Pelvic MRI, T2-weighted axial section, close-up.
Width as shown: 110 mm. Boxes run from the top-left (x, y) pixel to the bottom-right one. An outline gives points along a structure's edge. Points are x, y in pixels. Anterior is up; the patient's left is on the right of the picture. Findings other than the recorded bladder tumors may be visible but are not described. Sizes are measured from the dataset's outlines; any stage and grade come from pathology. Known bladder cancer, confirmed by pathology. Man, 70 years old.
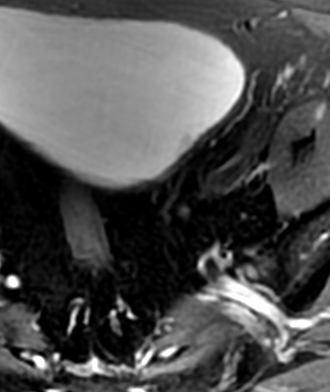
A mass on the patient's left measures 9 x 5 mm in this plane. This slice lies above its largest section.
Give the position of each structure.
The mass is seen at box (175, 135) to (196, 155).